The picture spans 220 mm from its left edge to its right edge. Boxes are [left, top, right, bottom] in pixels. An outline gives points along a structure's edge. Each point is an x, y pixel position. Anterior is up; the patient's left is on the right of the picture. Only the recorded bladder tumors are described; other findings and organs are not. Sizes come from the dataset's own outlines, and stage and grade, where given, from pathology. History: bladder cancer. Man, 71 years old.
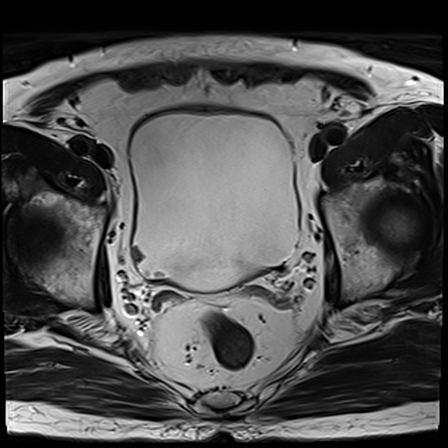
MRI of the bladder, T2-weighted axial section, whole slice.
Findings: Three tumor areas are recorded; sizes are in this plane. Area 1: 10 x 6 mm to the patient's right of the midline. Area 2: 7 x 4 mm to the patient's right of the midline. Area 3: 4 x 4 mm to the patient's right of the midline.
On this image:
- Tumor area 1: box [133, 244, 145, 262]
- Tumor area 2: box [153, 272, 166, 278]
- Tumor area 3: box [146, 269, 150, 276]
Each is recorded as non-muscle-invasive (pTa), high grade.